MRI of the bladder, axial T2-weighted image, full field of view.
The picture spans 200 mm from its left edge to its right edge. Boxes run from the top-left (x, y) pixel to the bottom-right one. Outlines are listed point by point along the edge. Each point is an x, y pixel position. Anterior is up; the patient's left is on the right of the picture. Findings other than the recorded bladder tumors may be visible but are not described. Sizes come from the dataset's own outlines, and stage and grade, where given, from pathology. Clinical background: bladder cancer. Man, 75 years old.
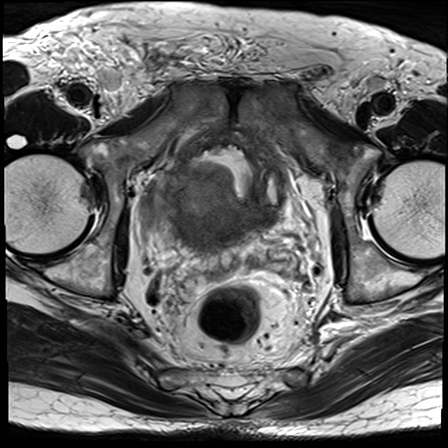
A tumor measures 49 x 40 mm in this plane.
[{"name": "tumor", "at": "outline 193,161 217,163 231,170 235,195 240,200 248,199 263,212 266,224 226,245 212,248 191,245 175,228 174,220 181,209 174,199 167,199 165,184 182,165"}]
Pathology recorded a high-grade, muscle-invasive tumor (pT2).